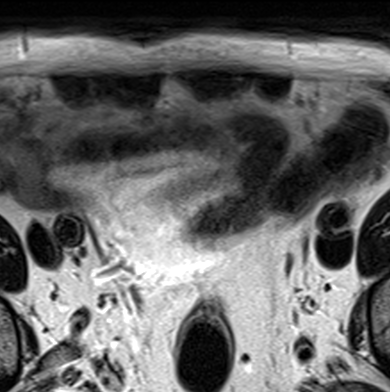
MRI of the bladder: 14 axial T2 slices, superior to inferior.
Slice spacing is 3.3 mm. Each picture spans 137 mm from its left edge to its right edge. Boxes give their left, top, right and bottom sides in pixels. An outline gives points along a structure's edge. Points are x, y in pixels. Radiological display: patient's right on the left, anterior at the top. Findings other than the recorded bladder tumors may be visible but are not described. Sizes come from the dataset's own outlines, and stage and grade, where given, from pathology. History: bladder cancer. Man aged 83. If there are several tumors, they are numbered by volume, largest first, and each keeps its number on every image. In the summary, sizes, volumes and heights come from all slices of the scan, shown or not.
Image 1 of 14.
The slice passes just above the recorded tumors.
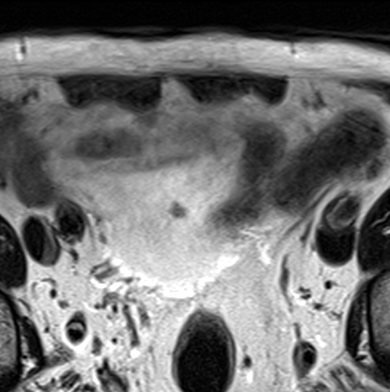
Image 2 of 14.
Tumor 6 at box left=166, top=200, right=188, bottom=218: 8 x 7 mm.
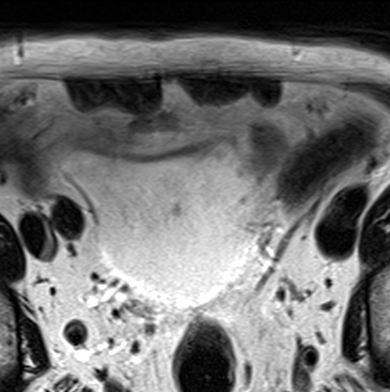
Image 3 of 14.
Tumor 6 at box left=169, top=202, right=179, bottom=217: 6 x 4 mm, below its largest section.
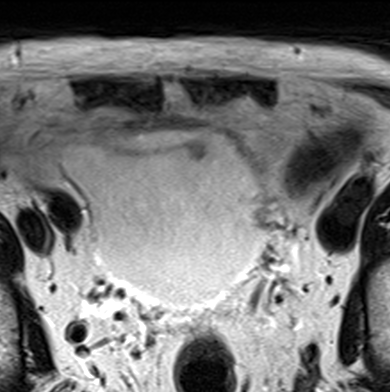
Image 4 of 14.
Three tumor areas are recorded; sizes are in this plane. Tumor 3 at box left=250, top=207, right=270, bottom=231: 9 x 8 mm to the patient's left of the midline, larger on other slices. Tumor 4 at box left=225, top=137, right=233, bottom=145: 4 x 4 mm, largest section on another slice. Tumor 5 at box left=185, top=141, right=208, bottom=163: 9 x 8 mm.
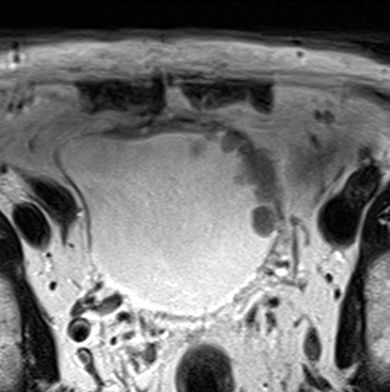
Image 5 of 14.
Four tumor areas are recorded; sizes are in this plane. Tumor 1 at box left=232, top=143, right=274, bottom=202: 2.4 x 1.4 cm. Tumor 3 at box left=250, top=203, right=281, bottom=238: 1.3 x 1.3 cm to the patient's left of the midline. Tumor 4 at box left=219, top=130, right=243, bottom=152: 9 x 8 mm. Tumor 5 at box left=187, top=137, right=204, bottom=154: 7 x 6 mm.
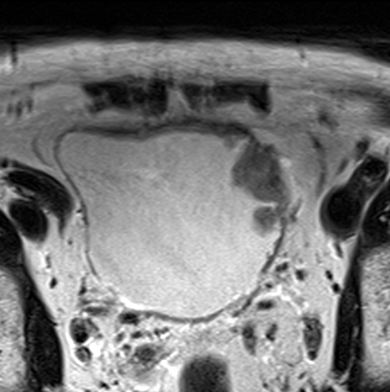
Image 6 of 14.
Three tumor areas are recorded; sizes are in this plane. Tumor 1 at box left=230, top=139, right=284, bottom=202: 2.5 x 1.8 cm. Tumor 3 at box left=251, top=205, right=281, bottom=236: 1.2 x 1.2 cm to the patient's left of the midline. Tumor 4 at box left=223, top=136, right=243, bottom=152: 9 x 6 mm.
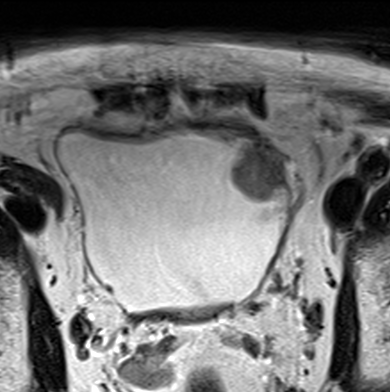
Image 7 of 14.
There are three recorded tumor areas on this image, sized in this plane. Tumor 1 at box left=226, top=141, right=291, bottom=206: 2.8 x 1.9 cm on the patient's left. Tumor 3 at box left=260, top=202, right=286, bottom=220: 10 x 6 mm on the patient's left, larger on other slices. Tumor 4 at box left=225, top=139, right=236, bottom=147: 4 x 3 mm, largest section on another slice.
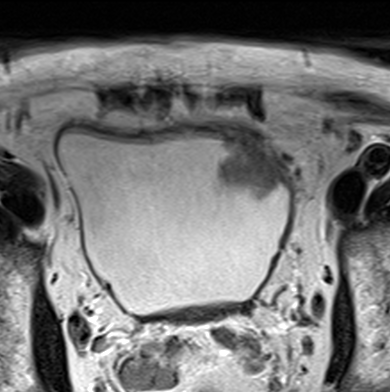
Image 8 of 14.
Tumor 1 at box left=218, top=139, right=277, bottom=199: 2.5 x 1.9 cm.
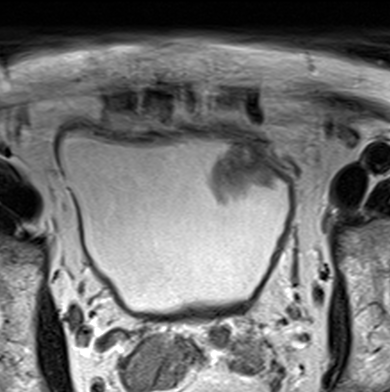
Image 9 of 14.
Tumor 1 at box left=207, top=141, right=275, bottom=204: 2.5 x 2.2 cm.
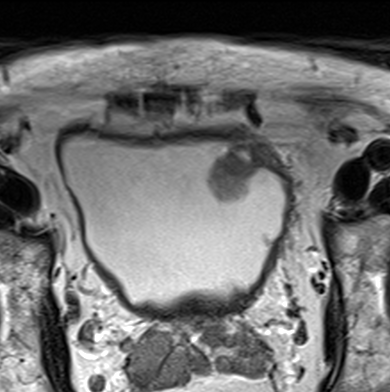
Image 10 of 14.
Tumor 1 at box left=207, top=150, right=258, bottom=202: 2.0 x 1.7 cm.
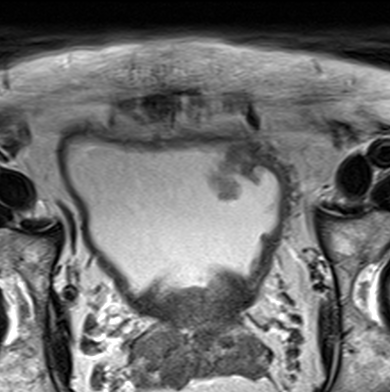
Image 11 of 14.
Two tumor areas are recorded; sizes are in this plane. Tumor 1 at box left=207, top=146, right=259, bottom=201: 2.2 x 1.7 cm. Tumor 2 at box left=209, top=171, right=242, bottom=199: 1.4 x 1.0 cm. The recorded areas partly overlap.
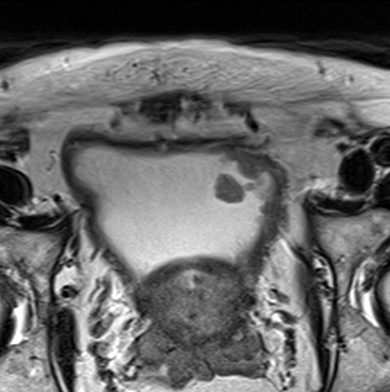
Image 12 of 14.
Tumor 2 at box left=214, top=173, right=259, bottom=202: 1.7 x 1.3 cm.
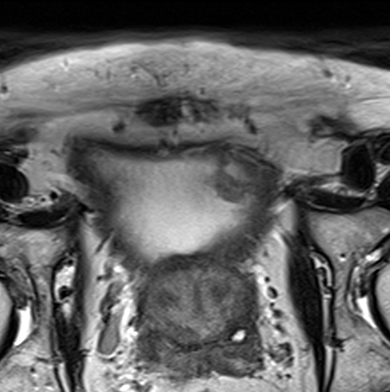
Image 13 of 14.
Tumor 2 at box left=202, top=164, right=258, bottom=204: 2.0 x 1.3 cm.
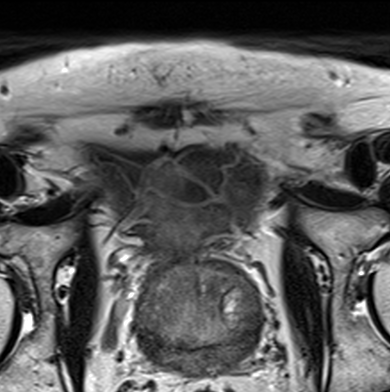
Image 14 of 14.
This image lies below the recorded tumors.
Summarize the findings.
Six bladder tumors are recorded. Tumor 1: 2.8 x 1.9 x 2.3 cm to the patient's left of the midline, about 6 mL; largest cross-section at or near image 7. Tumor 2: 2.0 x 1.3 cm; largest cross-section at or near image 13. Tumor 3: 1.3 x 1.3 x 1.3 cm to the patient's left of the midline, pTa low grade on pathology; largest cross-section at or near image 5. Tumor 4: 0.9 x 0.8 x 1.3 cm, pTa low grade on pathology; largest cross-section at or near image 5. Tumor 5: 9 x 8 mm, pTa low grade on pathology; largest cross-section at or near image 4. Tumor 6: 8 x 7 mm, pTa low grade on pathology; largest cross-section at or near image 2.